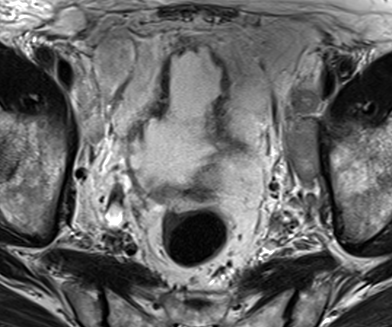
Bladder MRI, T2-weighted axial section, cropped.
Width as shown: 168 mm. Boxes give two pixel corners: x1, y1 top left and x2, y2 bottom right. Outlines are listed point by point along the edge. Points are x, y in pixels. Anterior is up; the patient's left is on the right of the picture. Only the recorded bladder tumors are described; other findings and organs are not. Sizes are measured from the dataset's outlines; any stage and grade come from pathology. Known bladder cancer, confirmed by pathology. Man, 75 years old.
There is a tumor, 14 x 9 mm on this image. It is larger on other slices.
The tumor is seen at box x1=150 y1=184 x2=181 y2=203.